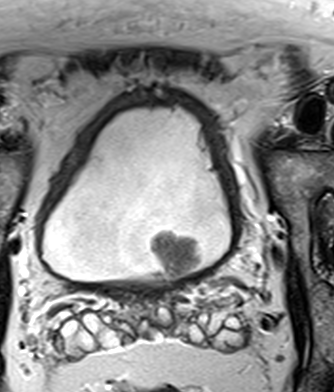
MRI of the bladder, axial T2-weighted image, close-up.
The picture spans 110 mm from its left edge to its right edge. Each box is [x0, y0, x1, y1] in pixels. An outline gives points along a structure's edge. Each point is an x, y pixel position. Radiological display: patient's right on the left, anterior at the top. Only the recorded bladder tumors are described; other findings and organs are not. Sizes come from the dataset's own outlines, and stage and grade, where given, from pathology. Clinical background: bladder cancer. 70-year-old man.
On this image:
- Mass: outline 160,229 173,229 175,234 194,238 198,242 200,263 177,278 170,276 168,272 164,278 156,280 152,274 162,272 164,268 149,244 149,236
A mass measures 20 x 19 mm in this plane.
Pathology: non-muscle-invasive bladder cancer, pT1, high grade.